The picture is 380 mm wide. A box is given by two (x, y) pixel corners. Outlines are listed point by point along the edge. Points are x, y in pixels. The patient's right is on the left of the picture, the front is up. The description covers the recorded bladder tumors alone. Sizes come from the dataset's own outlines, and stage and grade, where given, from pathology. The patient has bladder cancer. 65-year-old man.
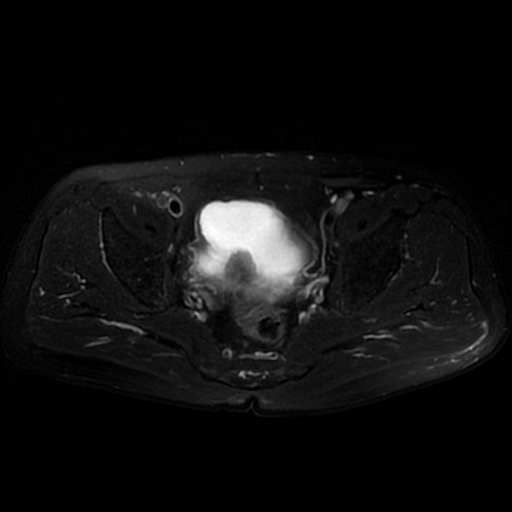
MRI of the bladder, T2-weighted axial section, whole slice.
There is a bladder tumor, 62 x 36 mm on this image.
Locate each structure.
Bladder tumor: outline (238, 250) (247, 252) (255, 267) (265, 275) (292, 276) (291, 284) (284, 296) (279, 299) (261, 299) (253, 296) (232, 295) (223, 292) (211, 282) (210, 274) (221, 270) (226, 265) (227, 258).
On pathology this was muscle-invasive (T2, invading muscle) and high grade.